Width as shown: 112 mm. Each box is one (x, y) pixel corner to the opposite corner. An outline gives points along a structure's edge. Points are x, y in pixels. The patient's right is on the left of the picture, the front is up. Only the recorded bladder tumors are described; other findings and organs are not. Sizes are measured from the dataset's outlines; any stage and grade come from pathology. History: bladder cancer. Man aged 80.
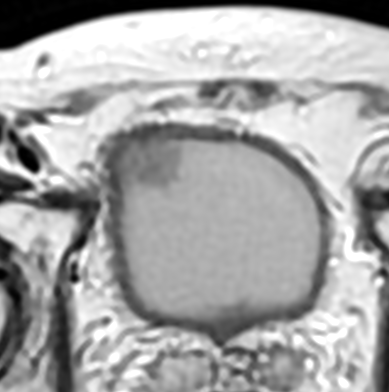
Pelvic MRI, T2-weighted axial section.
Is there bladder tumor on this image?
A mass is seen on the patient's right; it measures 23 x 22 mm on this slice.
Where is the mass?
Box (113, 132) to (183, 197).
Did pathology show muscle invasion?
Pathology: non-muscle-invasive bladder cancer, pT1, high grade.